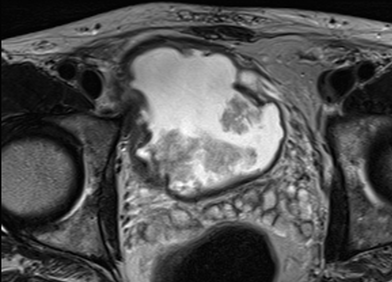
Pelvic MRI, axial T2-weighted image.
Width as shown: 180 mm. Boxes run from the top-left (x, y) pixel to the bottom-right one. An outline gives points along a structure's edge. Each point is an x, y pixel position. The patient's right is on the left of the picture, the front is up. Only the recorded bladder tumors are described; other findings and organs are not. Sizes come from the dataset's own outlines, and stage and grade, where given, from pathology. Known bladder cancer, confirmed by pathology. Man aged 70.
Findings: There are two recorded tumor areas on this image, sized in this plane. Area 1: 5.3 x 3.1 cm, larger on other slices. Area 2: 2.3 x 2.1 cm.
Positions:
- Tumor area 1: box (143, 126) to (256, 195)
- Tumor area 2: box (217, 91) to (262, 133)